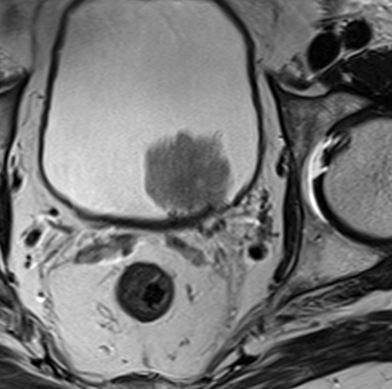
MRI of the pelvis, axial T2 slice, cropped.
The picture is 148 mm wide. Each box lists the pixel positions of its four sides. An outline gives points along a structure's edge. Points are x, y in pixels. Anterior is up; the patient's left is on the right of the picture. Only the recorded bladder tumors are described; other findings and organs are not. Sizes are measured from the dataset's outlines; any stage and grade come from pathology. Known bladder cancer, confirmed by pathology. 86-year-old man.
There is a mass on the patient's left, 39 x 39 mm on this image.
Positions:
- Mass: outline (180, 130) (193, 133) (222, 130) (222, 150) (235, 180) (226, 191) (228, 206) (208, 208) (193, 215) (168, 215) (150, 199) (144, 151) (151, 142)
On pathology this was non-muscle-invasive (T1, invading subepithelial connective tissue) and high grade.